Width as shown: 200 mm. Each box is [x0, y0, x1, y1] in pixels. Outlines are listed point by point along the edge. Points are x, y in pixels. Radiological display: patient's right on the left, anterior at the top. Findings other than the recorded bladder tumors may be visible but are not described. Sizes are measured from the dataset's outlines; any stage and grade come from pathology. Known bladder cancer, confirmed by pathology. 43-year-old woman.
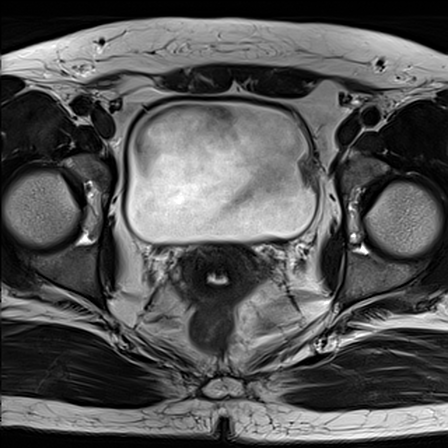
Bladder MRI, axial T2-weighted image, whole slice.
Findings: A bladder tumor is seen on the patient's left; it measures 20 x 8 mm on this slice. Its largest section is on another slice.
Structures:
- Bladder tumor: box [297, 150, 317, 194]